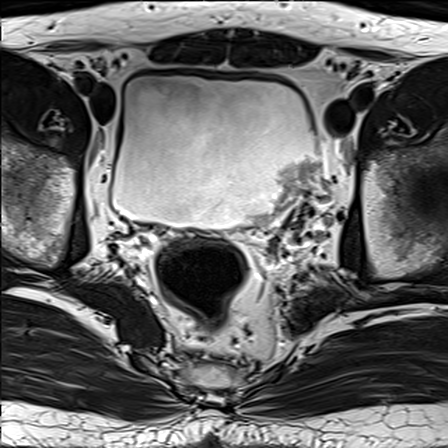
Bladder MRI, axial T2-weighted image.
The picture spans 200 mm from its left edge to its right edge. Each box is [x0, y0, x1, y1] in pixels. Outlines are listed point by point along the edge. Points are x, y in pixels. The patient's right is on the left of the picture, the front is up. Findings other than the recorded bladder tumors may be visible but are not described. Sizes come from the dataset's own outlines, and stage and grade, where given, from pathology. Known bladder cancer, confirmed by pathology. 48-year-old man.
There is a tumor to the patient's left of the midline, 31 x 19 mm on this image.
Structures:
- Tumor: outline 305,153 318,158 319,184 293,196 282,206 270,206 270,199 276,193 276,170 286,161 300,161
On pathology this was non-muscle-invasive (Ta, non-invasive papillary carcinoma) and low grade.